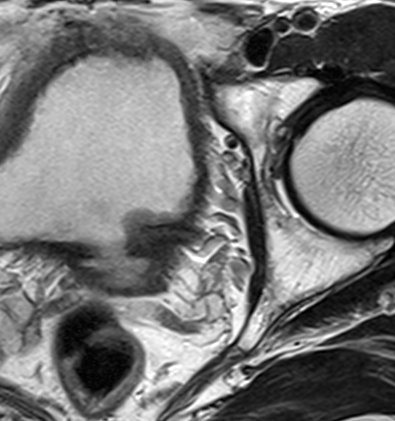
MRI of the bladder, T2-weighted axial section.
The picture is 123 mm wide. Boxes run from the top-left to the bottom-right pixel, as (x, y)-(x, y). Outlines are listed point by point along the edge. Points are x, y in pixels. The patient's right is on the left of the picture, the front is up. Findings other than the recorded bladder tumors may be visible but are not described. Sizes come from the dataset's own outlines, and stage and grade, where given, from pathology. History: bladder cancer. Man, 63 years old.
A mass on the patient's left measures 2.8 x 1.4 cm in this plane. It is larger on other slices.
The mass is seen at outline (192, 189) (192, 200) (181, 220) (162, 227) (150, 223) (140, 232) (150, 247) (148, 255) (131, 255) (125, 249) (126, 214) (142, 210) (173, 212).